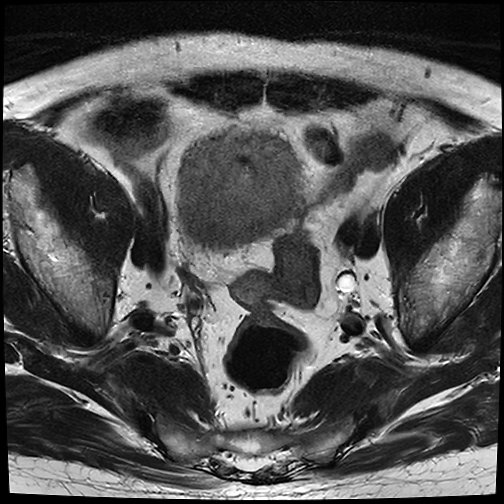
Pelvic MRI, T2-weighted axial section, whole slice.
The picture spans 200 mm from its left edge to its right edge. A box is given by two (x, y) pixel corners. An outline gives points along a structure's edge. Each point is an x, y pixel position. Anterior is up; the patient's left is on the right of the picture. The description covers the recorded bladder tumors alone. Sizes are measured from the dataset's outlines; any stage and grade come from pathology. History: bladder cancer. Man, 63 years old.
A mass measures 5.6 x 4.9 cm in this plane.
Mass: outline (243, 125) (262, 125) (283, 136) (304, 181) (274, 233) (236, 249) (203, 249) (183, 232) (176, 212) (181, 161) (207, 129).
Pathology result: pT2, invading muscle; high grade.